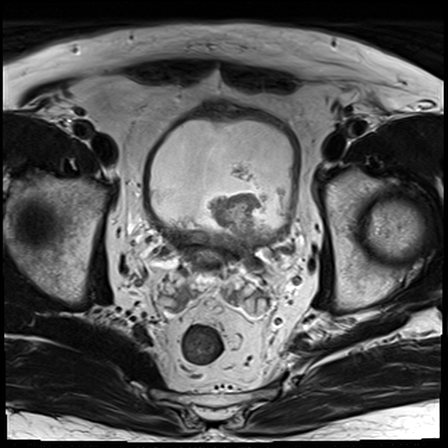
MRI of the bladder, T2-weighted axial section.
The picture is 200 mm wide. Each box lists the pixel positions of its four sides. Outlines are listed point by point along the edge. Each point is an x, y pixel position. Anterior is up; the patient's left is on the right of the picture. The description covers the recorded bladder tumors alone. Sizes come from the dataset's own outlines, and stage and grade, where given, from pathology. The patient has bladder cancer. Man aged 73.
There are three recorded tumor areas on this image, sized in this plane. Area 1: 34 x 25 mm. Area 2: 17 x 9 mm. Area 3: 15 x 6 mm on the patient's left.
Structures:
- Tumor area 1: box left=206, top=192, right=275, bottom=240
- Tumor area 2: outline (233, 163) (245, 164) (248, 168) (251, 168) (252, 170) (251, 175) (255, 177) (255, 181) (259, 186) (256, 188) (252, 178) (251, 179) (234, 178) (231, 174)
- Tumor area 3: box left=277, top=185, right=286, bottom=216
Pathology: non-muscle-invasive bladder cancer, pT1, high grade.